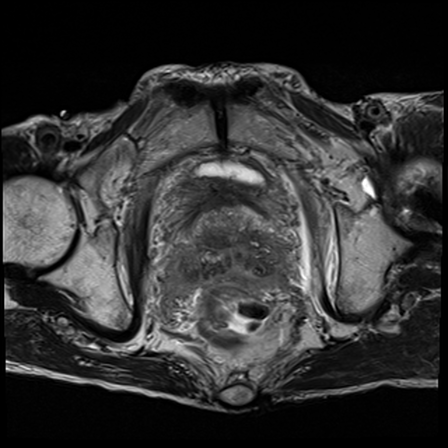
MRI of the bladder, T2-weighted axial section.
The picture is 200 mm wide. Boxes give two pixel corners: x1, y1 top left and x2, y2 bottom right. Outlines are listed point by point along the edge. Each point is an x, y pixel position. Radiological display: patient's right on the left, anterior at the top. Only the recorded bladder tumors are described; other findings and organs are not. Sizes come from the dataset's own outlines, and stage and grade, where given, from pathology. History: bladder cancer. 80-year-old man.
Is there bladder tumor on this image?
A bladder mass is seen; it measures 6.8 x 5.0 cm on this slice. This slice lies below its largest section.
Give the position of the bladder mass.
Box x1=153 y1=217 x2=297 y2=317.